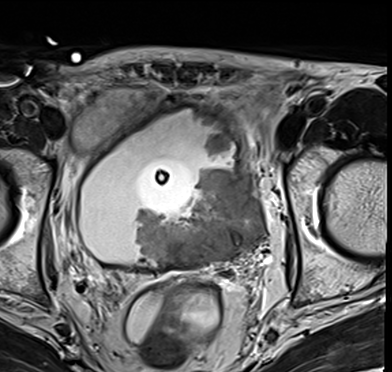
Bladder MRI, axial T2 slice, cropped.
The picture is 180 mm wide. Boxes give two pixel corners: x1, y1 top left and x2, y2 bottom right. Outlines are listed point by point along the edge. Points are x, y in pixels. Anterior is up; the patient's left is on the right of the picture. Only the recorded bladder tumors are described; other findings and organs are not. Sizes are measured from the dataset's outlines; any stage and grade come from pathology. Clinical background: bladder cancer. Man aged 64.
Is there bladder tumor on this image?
A mass is seen mainly on the patient's left; it measures 8.3 x 6.1 cm on this slice.
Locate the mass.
Box x1=132 y1=98 x2=268 y2=270.
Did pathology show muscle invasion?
Pathology recorded a high-grade, muscle-invasive tumor (pT4).